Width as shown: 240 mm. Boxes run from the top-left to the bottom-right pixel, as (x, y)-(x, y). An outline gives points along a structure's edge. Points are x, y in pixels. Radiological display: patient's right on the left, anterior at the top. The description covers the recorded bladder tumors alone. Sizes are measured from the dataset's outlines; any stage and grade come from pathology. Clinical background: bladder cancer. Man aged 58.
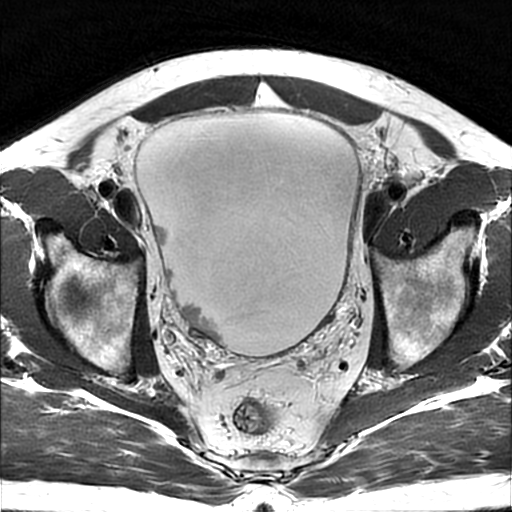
Bladder MRI, axial T2-weighted image, full field of view.
Four tumor areas are recorded; sizes are in this plane. Area 1: 29 x 11 mm on the patient's right. Area 2: 10 x 6 mm on the patient's right. Area 3: 6 x 4 mm to the patient's right of the midline. Area 4: 4 x 2 mm on the patient's right.
Tumor area 1 is seen at outline (182, 304) (194, 304) (199, 307) (204, 316) (216, 328) (220, 338) (225, 344) (224, 347) (221, 347) (205, 335) (190, 328) (188, 321) (180, 312) (180, 306).
Tumor area 2 lies at box (155, 225)-(167, 244).
Tumor area 3 is seen at box (164, 267)-(172, 279).
Tumor area 4: box (172, 291)-(176, 298).
Pathology recorded a high-grade, non-muscle-invasive tumor (pTa).